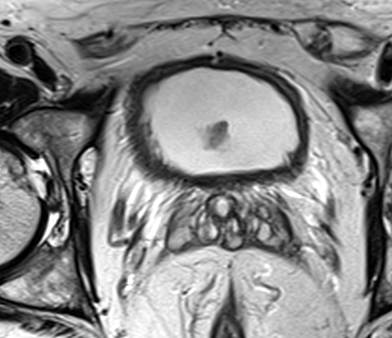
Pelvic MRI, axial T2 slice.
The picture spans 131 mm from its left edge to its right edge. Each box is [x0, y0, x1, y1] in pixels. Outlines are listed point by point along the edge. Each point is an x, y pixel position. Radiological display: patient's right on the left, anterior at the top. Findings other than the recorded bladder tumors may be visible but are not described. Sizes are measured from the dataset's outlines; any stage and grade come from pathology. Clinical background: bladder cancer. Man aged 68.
Findings: There is a mass, 13 x 11 mm on this image.
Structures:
- Mass: box [196, 120, 229, 150]
Pathology: non-muscle-invasive bladder cancer, pTa, high grade.